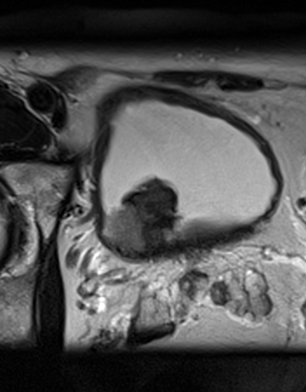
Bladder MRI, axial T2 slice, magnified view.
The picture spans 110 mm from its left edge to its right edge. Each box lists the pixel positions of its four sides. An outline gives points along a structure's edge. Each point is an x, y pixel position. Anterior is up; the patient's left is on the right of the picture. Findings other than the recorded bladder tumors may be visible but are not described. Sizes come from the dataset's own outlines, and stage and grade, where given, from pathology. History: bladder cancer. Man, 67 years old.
Findings: There is a bladder mass on the patient's right, 3.2 x 2.5 cm on this image.
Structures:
- Bladder mass: outline (152, 176) (171, 181) (183, 218) (176, 223) (176, 235) (169, 242) (145, 244) (141, 251) (124, 249) (103, 235) (105, 216) (119, 207) (124, 190)
On pathology this was non-muscle-invasive (Ta, non-invasive papillary carcinoma) and low grade.